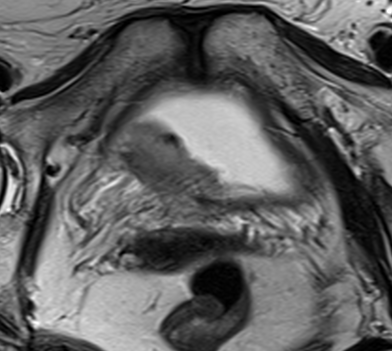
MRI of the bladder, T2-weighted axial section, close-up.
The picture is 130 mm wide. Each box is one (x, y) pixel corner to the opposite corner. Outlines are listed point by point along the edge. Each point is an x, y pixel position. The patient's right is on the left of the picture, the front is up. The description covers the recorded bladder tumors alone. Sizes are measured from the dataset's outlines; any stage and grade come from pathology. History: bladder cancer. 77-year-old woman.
A mass is seen; it measures 5.1 x 2.0 cm on this slice.
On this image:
- Mass: outline 151,117 173,130 192,158 215,168 217,181 245,185 254,192 235,196 239,207 211,207 151,181 115,147 119,126
On pathology this was muscle-invasive (T2, invading muscle) and high grade.